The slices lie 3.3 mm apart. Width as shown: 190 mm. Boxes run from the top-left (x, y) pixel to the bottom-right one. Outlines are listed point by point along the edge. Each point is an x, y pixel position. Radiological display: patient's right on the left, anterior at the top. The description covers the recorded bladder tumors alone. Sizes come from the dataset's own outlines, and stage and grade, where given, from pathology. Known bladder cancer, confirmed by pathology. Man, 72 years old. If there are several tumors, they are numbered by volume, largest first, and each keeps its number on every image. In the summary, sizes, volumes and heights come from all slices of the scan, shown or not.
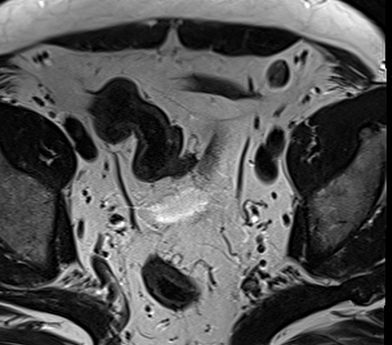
MRI of the bladder: 8 axial T2 slices, cranial to caudal.
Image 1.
This image lies above the recorded tumor.
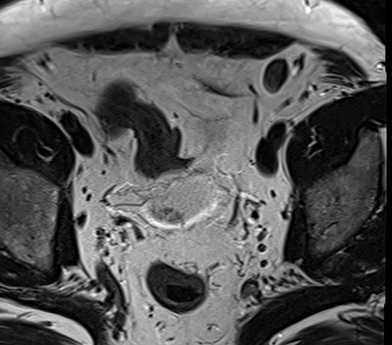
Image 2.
A bladder mass is seen; it measures 18 x 9 mm on this slice. This slice lies above its largest section. Position: bladder mass box (151, 207) to (185, 226).
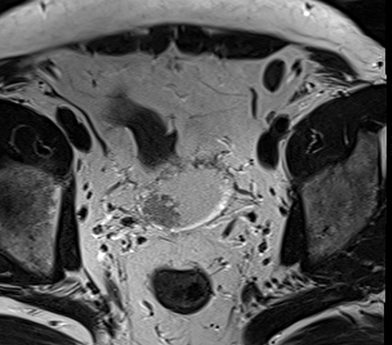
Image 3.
A bladder mass measures 22 x 19 mm in this plane. Position: bladder mass box (142, 188) to (179, 227).
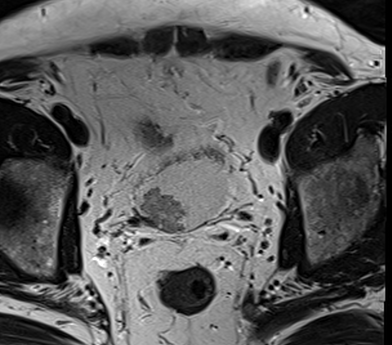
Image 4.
A bladder mass is seen; it measures 26 x 18 mm on this slice. Position: bladder mass box (139, 186) to (186, 232).
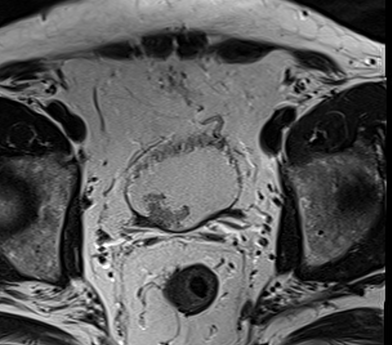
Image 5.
A bladder mass measures 25 x 18 mm in this plane. Position: bladder mass box (142, 193) to (190, 230).
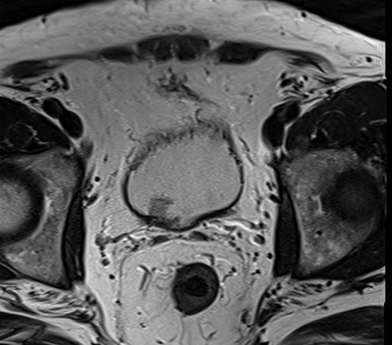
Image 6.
There are two recorded tumor areas on this image, sized in this plane. Tumor (larger area) at box (148, 193) to (179, 227): 19 x 16 mm, largest section on another slice. Tumor (smaller area) at box (317, 104) to (320, 107): 2 x 2 mm on the patient's left.
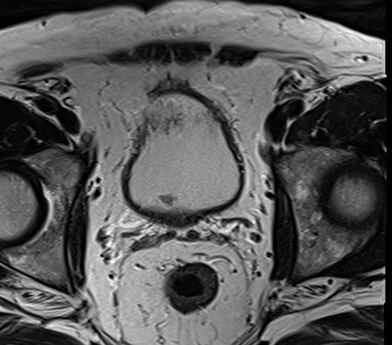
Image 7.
A bladder mass measures 10 x 7 mm in this plane. This slice lies below its largest section. Position: bladder mass box (159, 192) to (178, 205).
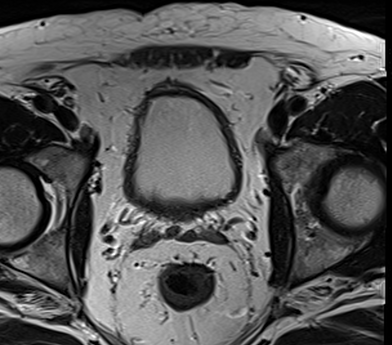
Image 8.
This image lies below the recorded tumor.
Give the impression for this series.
There is one recorded bladder tumor. The tumor: 26 x 18 x 20 mm, about 4 mL; largest cross-section at or near image 4. Pathology recorded a high-grade, non-muscle-invasive tumor (pTa).